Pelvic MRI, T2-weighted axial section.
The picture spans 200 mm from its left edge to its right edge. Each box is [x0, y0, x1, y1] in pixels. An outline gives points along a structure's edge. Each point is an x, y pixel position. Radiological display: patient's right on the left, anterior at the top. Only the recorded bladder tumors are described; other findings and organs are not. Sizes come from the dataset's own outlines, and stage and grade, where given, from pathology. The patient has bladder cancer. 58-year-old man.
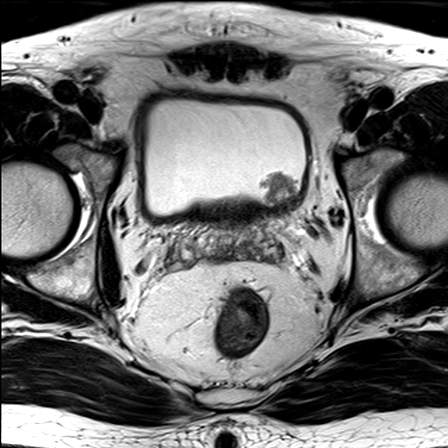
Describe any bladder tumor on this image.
A bladder mass on the patient's left measures 19 x 15 mm in this plane.
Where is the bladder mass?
Outline 269,172 283,172 297,178 296,193 289,193 283,200 266,203 263,198 268,191 259,188 259,184.
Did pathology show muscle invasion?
Pathology: non-muscle-invasive bladder cancer, pTa, low grade.